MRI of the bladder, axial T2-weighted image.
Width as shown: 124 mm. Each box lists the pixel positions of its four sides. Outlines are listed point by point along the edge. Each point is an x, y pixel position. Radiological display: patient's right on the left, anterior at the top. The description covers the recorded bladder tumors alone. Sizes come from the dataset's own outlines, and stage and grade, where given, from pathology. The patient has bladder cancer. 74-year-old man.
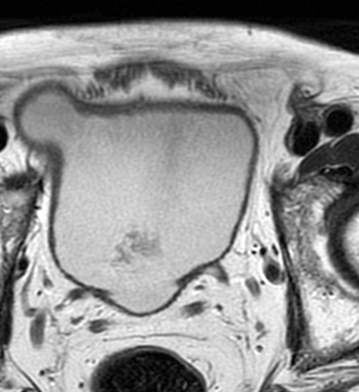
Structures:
- Mass: box left=111, top=230, right=167, bottom=266
A mass measures 2.0 x 1.2 cm in this plane. This slice lies above its largest section.